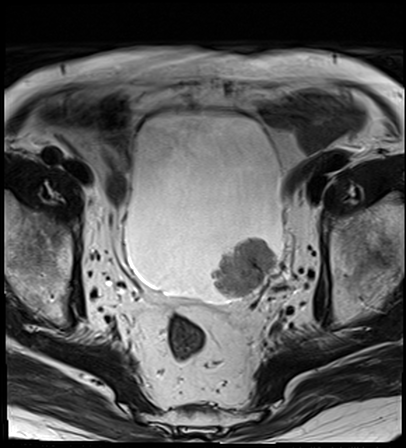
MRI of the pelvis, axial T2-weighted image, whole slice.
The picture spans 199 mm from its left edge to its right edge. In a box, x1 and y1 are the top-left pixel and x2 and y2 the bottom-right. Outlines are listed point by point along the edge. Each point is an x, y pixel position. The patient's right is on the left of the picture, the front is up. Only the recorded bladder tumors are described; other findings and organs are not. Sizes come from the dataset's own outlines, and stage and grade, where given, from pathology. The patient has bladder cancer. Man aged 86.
A bladder tumor is seen on the patient's left; it measures 3.6 x 2.7 cm on this slice.
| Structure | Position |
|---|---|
| bladder tumor | box x1=211 y1=237 x2=278 y2=297 |
Pathology result: pT1, invading subepithelial connective tissue; high grade.